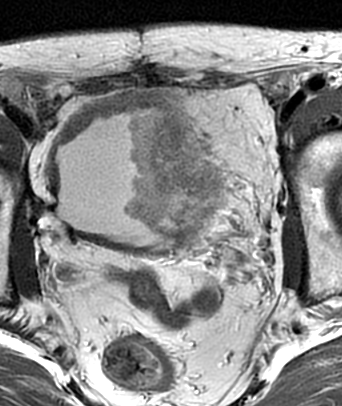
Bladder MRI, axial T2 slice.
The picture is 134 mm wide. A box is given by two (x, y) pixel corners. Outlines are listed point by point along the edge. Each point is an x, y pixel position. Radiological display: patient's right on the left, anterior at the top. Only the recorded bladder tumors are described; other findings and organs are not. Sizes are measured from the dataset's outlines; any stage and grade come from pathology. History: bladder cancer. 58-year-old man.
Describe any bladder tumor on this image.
There is a tumor, 52 x 38 mm on this image.
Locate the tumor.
Box (124, 112)-(216, 238).
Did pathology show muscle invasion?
Pathology: muscle-invasive bladder cancer, pT2, high grade.